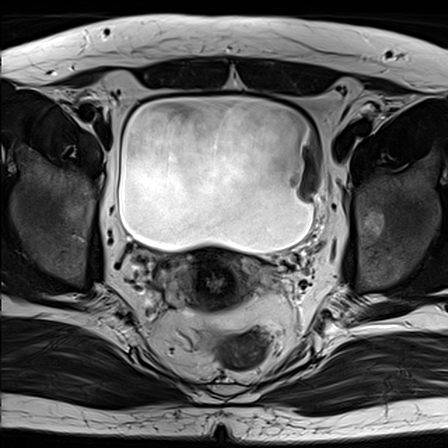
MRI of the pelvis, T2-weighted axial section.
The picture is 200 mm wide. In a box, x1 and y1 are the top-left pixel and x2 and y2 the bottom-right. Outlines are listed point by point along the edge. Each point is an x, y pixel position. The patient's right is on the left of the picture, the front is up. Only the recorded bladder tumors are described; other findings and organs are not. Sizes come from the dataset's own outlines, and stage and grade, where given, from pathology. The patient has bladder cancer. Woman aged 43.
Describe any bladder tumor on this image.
There is a tumor to the patient's left of the midline, 34 x 12 mm on this image.
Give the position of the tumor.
Outline 308,128 317,144 318,182 311,202 300,202 293,192 291,179 301,170 301,147 305,144.
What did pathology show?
Pathology recorded a high-grade, muscle-invasive tumor (pT2).